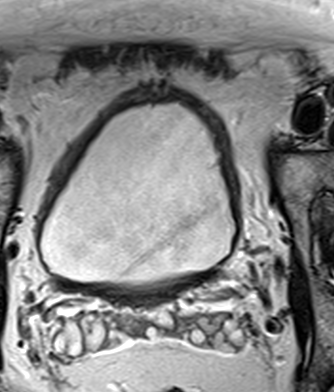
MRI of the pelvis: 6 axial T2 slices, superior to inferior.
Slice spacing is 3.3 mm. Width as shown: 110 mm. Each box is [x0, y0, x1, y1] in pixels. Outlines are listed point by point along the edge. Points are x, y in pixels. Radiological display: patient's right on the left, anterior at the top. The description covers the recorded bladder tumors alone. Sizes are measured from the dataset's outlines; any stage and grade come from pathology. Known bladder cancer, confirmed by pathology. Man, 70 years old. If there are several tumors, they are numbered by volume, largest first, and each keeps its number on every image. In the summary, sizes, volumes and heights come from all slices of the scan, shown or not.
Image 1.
The slice passes just above the recorded tumor.
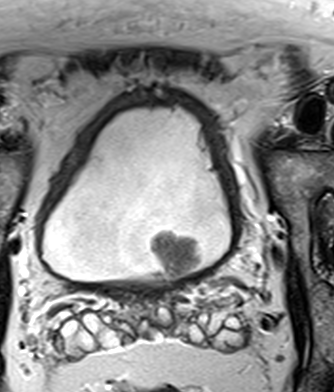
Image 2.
There is a tumor, 20 x 19 mm on this image. Position: tumor box [148, 228, 200, 280].
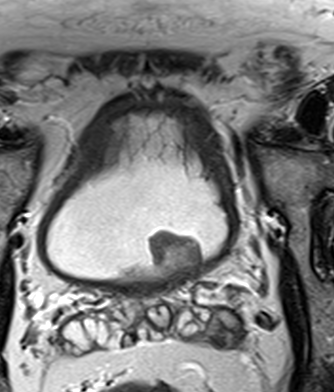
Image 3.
There is a tumor, 26 x 16 mm on this image. Position: tumor box [125, 228, 200, 276].
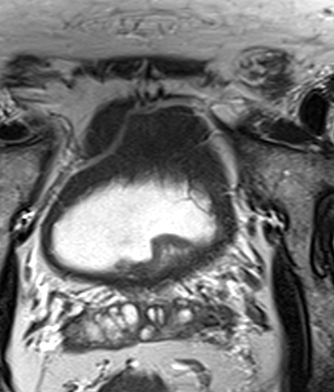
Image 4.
There is a tumor, 20 x 12 mm on this image. Position: tumor outline 162,232 179,234 185,240 196,244 196,249 183,251 147,274 143,263 152,257 151,240.
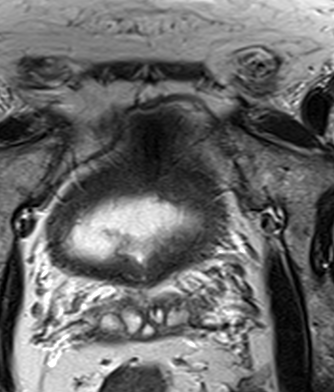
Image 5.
There is a tumor, 16 x 10 mm on this image. It is larger on other slices. Position: tumor box [139, 220, 172, 261].
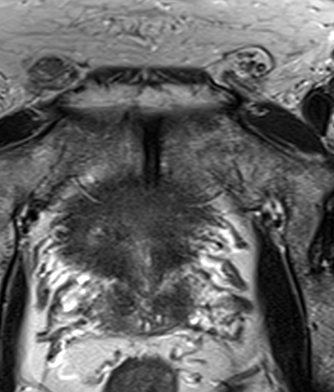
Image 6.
This image lies below the recorded tumor.
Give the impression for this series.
There is one recorded bladder tumor. The tumor: 26 x 16 x 13 mm, about 2 mL; largest cross-section at or near image 3. Pathology recorded a high-grade, non-muscle-invasive tumor (pT1).